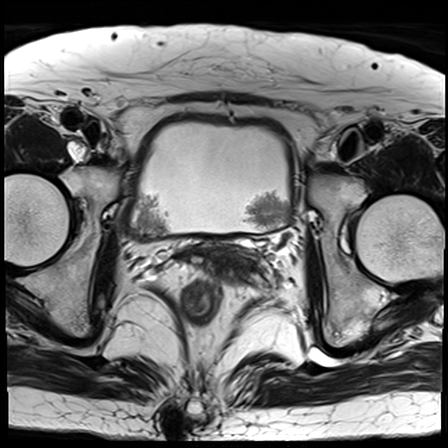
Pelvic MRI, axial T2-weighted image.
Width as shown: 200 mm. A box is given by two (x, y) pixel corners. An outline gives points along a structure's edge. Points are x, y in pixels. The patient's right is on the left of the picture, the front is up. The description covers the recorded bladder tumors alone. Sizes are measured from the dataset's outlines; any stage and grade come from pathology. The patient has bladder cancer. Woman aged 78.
Two tumor areas are recorded; sizes are in this plane. Area 1: 2.3 x 1.8 cm to the patient's left of the midline. Area 2: 2.3 x 2.0 cm on the patient's right.
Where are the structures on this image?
Tumor area 1 is seen at outline (273, 189) (276, 189) (276, 195) (282, 202) (286, 199) (291, 206) (290, 219) (287, 223) (280, 221) (275, 228) (268, 230) (265, 226) (262, 230) (254, 228) (256, 226) (255, 223) (242, 220) (254, 216) (244, 213) (245, 207) (255, 195) (259, 196) (268, 191) (269, 193).
Tumor area 2: outline (140, 193) (149, 195) (151, 198) (157, 193) (157, 206) (151, 206) (149, 209) (150, 210) (158, 209) (160, 214) (165, 209) (167, 210) (168, 216) (163, 216) (171, 228) (164, 237) (144, 238) (129, 231) (133, 227) (132, 223) (140, 212) (135, 209).
Each is recorded as non-muscle-invasive (pTa), low grade.